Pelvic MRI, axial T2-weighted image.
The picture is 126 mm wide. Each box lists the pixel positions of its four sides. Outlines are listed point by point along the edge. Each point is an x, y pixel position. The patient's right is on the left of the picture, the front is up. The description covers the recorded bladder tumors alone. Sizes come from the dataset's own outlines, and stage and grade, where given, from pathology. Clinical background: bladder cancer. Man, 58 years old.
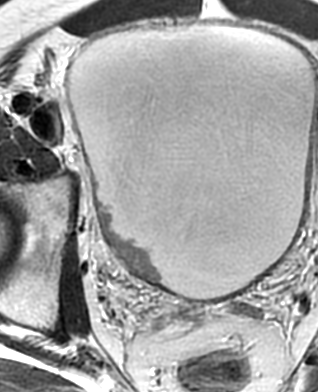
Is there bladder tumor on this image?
A mass is seen to the patient's right of the midline; it measures 41 x 11 mm on this slice.
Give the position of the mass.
Outline (98, 201) (111, 208) (111, 225) (130, 241) (145, 249) (160, 276) (158, 282) (137, 279) (128, 272) (104, 232) (97, 209).
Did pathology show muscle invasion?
Recorded pathology: non-muscle-invasive, Ta.